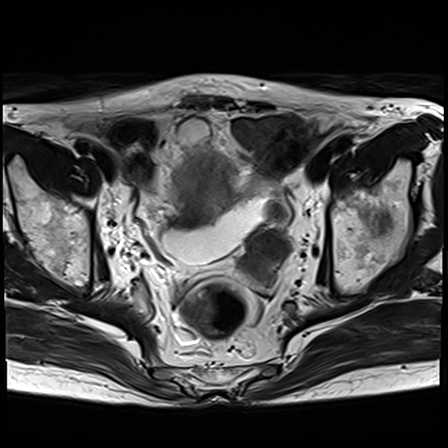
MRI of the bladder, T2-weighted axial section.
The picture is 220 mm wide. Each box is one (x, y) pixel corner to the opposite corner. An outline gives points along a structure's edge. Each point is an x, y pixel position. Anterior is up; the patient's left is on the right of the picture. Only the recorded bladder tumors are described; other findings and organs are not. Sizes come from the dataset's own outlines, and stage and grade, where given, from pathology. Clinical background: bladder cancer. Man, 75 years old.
A bladder mass is seen; it measures 4.8 x 3.5 cm on this slice.
The bladder mass occupies outline 203,147 242,164 237,184 240,199 206,228 179,231 167,221 172,200 170,177 188,156.
Recorded pathology: muscle-invasive, T3.